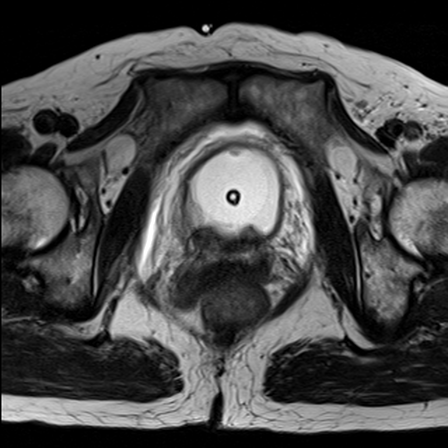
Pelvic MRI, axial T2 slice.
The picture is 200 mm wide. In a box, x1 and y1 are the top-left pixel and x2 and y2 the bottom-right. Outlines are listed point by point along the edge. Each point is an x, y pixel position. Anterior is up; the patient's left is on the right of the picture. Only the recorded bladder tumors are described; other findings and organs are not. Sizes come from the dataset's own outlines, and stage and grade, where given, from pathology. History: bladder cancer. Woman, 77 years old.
Findings: There is a tumor, 34 x 17 mm on this image. It is larger on other slices.
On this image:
- Tumor: box x1=193 y1=220 x2=266 y2=254